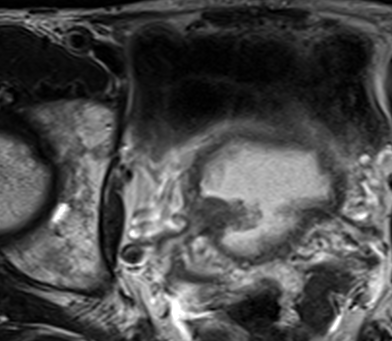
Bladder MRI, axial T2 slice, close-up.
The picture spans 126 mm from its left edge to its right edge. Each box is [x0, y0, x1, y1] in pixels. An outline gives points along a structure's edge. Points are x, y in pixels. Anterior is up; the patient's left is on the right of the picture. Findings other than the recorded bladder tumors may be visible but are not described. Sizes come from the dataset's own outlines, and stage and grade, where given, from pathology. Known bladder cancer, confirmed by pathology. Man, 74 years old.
A bladder tumor is seen; it measures 21 x 16 mm on this slice.
[{"name": "bladder tumor", "at": "outline 214,194 221,200 260,200 262,218 256,229 251,233 223,233 221,239 216,239 202,218 202,202"}]
Recorded pathology: muscle-invasive, T2.